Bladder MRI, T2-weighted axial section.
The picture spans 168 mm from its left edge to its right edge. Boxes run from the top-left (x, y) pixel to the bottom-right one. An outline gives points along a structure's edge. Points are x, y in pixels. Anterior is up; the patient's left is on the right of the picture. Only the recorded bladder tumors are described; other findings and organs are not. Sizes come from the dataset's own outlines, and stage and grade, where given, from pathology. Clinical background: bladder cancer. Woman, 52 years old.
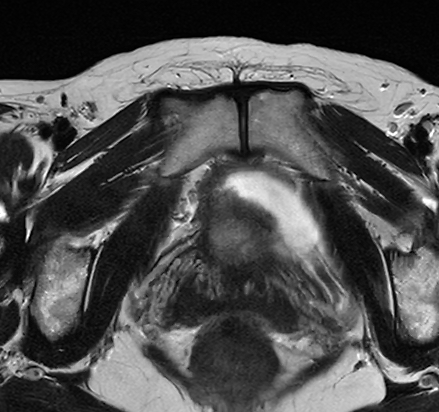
There is a bladder tumor, 3.3 x 2.0 cm on this image. Its largest section is on another slice.
The bladder tumor is seen at outline 227,184 234,186 239,215 261,233 256,245 257,260 251,264 219,258 208,243 209,193.